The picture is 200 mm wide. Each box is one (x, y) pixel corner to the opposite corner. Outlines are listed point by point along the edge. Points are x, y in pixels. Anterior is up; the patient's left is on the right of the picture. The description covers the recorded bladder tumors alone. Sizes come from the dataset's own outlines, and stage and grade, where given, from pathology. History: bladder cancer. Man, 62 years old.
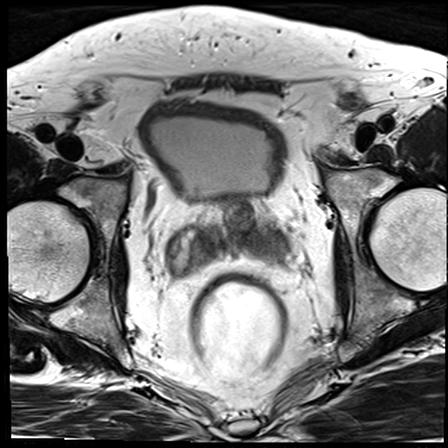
MRI of the bladder, axial T2-weighted image.
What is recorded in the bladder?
There is a mass, 7 x 5 mm on this image.
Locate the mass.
Box (192, 185) to (203, 199).
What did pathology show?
Pathology result: pTa, non-invasive papillary carcinoma; low grade.